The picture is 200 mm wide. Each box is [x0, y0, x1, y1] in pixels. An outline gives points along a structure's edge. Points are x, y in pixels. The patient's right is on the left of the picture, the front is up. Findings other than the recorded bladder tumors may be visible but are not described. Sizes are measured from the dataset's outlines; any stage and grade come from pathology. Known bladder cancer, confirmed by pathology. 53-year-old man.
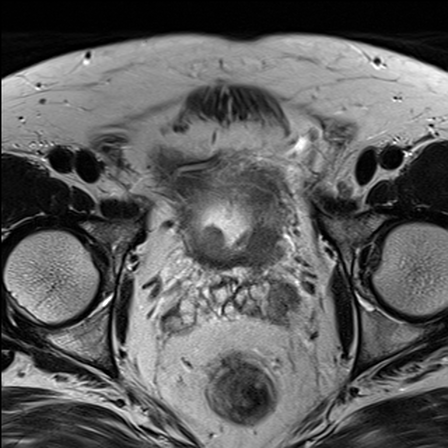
MRI of the pelvis, axial T2-weighted image, full field of view.
[{"name": "mass", "at": "outline 205,223 217,223 223,228 226,245 233,251 233,256 213,259 198,248 195,234 198,227"}]
There is a mass, 2.1 x 1.5 cm on this image.
Pathology recorded a high-grade, muscle-invasive tumor (pT2).